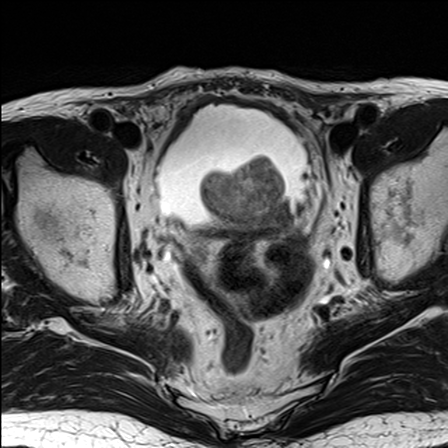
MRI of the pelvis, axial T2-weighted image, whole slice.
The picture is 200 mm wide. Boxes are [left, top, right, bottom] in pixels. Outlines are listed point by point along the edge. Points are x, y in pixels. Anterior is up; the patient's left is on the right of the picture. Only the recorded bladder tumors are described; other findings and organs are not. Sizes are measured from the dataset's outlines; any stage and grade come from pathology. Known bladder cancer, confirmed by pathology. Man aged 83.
Findings: There is a bladder mass, 2.5 x 1.4 cm on this image.
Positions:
- Bladder mass: outline 289,195 289,206 291,213 290,226 283,228 248,230 251,220 262,217 277,209
On pathology this was non-muscle-invasive (Ta, non-invasive papillary carcinoma) and low grade.